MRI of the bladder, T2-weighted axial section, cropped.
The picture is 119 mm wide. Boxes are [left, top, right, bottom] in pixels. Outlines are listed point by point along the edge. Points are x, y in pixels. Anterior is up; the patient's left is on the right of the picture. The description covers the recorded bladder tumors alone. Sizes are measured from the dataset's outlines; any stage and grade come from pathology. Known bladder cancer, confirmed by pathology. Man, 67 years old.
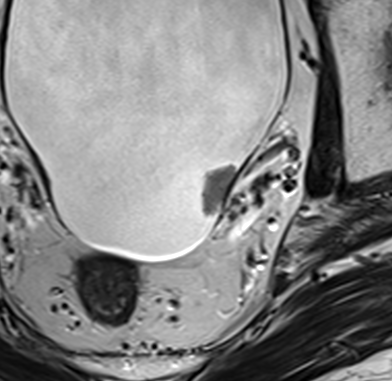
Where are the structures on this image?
Mass: outline 228,162 236,174 226,184 226,195 217,201 215,213 205,215 201,211 205,172.
A mass is seen on the patient's left; it measures 18 x 9 mm on this slice.
Pathology result: pTa, non-invasive papillary carcinoma; low grade.